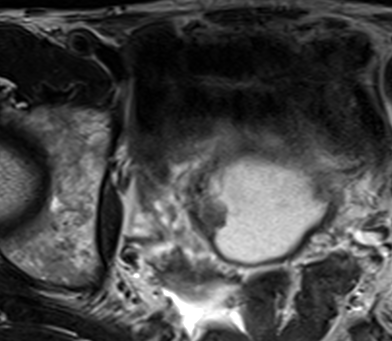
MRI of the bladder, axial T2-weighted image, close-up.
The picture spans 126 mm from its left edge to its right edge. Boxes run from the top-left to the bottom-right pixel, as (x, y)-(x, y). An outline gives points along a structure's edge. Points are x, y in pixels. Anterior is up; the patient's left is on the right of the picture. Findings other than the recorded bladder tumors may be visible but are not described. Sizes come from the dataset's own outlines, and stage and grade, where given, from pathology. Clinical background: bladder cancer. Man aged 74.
There is a tumor, 1.4 x 0.9 cm on this image. This slice lies above its largest section.
Structures:
- Tumor: outline (204, 194) (214, 200) (221, 200) (225, 204) (227, 223) (221, 225) (214, 235) (208, 231) (202, 214)